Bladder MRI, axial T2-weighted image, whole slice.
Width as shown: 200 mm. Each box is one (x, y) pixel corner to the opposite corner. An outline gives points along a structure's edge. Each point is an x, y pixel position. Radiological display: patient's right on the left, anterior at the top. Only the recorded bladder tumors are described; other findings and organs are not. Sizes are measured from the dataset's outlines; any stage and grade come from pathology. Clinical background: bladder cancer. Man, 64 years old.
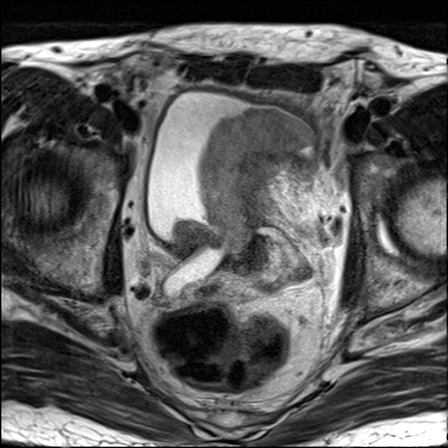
There is a mass, 67 x 48 mm on this image.
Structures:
- Mass: box (193, 108) to (317, 252)
Recorded pathology: muscle-invasive, T3.